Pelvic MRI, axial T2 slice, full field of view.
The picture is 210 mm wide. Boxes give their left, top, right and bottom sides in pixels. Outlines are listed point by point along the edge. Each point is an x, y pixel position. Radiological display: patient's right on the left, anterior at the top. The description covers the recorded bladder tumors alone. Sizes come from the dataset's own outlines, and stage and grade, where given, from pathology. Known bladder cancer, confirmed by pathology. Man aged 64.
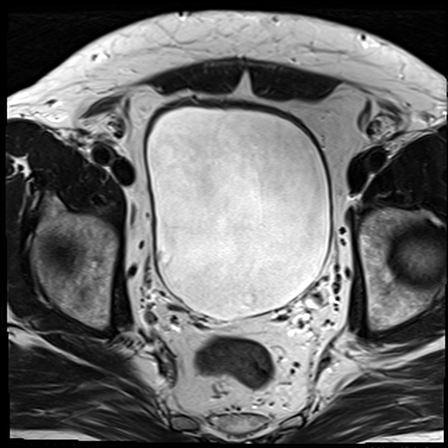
Findings: There is a bladder mass to the patient's right of the midline, 6 x 4 mm on this image. Its largest section is on another slice.
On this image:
- Bladder mass: box left=157, top=251, right=163, bottom=262